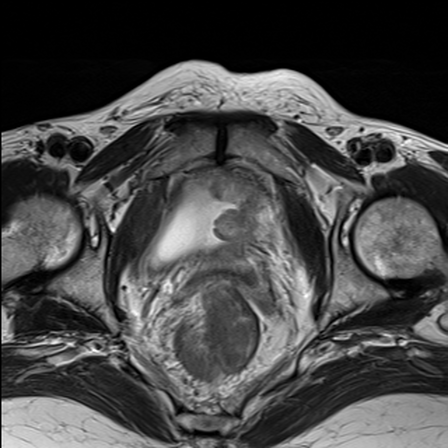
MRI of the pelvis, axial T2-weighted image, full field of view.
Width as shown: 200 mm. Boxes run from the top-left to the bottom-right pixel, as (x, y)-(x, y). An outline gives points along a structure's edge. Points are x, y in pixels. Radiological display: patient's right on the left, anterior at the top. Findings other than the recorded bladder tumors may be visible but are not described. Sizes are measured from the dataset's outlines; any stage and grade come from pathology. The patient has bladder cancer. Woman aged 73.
Two tumor areas are recorded; sizes are in this plane. Area 1: 18 x 15 mm. Area 2: 14 x 11 mm.
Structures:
- Tumor area 1: box (213, 207)-(251, 240)
- Tumor area 2: box (207, 176)-(229, 203)
Each is recorded as non-muscle-invasive (pTa), high grade.